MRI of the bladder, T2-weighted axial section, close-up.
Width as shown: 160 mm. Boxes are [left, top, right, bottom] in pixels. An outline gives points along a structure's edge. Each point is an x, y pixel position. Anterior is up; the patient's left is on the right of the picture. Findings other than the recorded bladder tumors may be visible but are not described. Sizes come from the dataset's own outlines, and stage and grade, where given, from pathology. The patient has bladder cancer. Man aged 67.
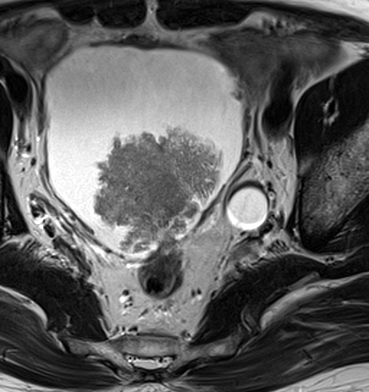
There is a bladder mass, 64 x 52 mm on this image.
Positions:
- Bladder mass: outline 175,123 215,140 221,150 219,182 186,232 178,237 169,232 156,247 140,252 120,251 127,227 110,231 88,206 95,162 116,131 160,133
Pathology: muscle-invasive bladder cancer, pT4, low grade.